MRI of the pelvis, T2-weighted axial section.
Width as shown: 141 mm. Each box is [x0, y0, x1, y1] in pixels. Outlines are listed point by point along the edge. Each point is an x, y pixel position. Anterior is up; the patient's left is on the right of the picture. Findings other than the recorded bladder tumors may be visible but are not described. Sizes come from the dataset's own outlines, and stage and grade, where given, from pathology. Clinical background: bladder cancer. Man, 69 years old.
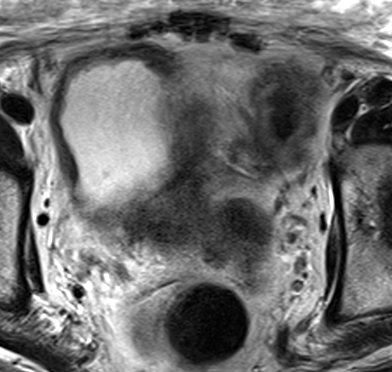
There are two recorded tumor areas on this image, sized in this plane. Area 1: 26 x 7 mm to the patient's right of the midline, above its largest section. Area 2: 4 x 4 mm on the patient's right.
Tumor area 1 is seen at outline 158,170 165,170 165,179 158,186 137,196 134,193 130,198 118,205 101,200 101,193 111,191 115,186 129,189 134,186 134,179.
Tumor area 2 occupies box [101, 168, 108, 178].